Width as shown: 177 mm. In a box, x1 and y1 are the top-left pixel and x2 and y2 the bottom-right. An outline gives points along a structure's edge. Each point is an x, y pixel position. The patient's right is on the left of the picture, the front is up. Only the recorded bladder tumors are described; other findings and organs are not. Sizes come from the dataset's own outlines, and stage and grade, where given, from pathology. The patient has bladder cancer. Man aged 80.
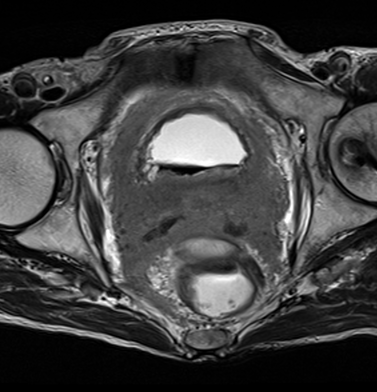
MRI of the pelvis, axial T2 slice, close-up.
There is a tumor, 11.0 x 9.6 cm on this image.
The tumor is seen at outline 175,88 222,95 252,119 282,175 287,240 280,274 275,278 234,242 216,235 196,235 155,256 151,280 174,306 171,315 162,315 120,278 118,248 100,194 100,172 131,96.
Pathology: muscle-invasive bladder cancer, pT4, high grade.